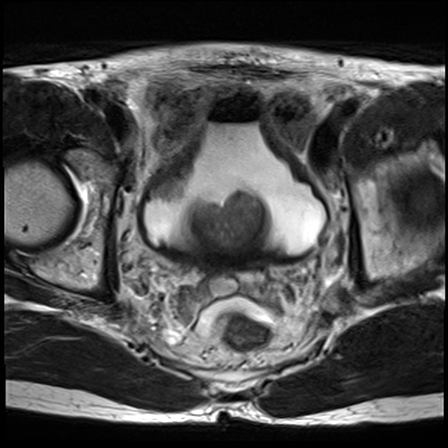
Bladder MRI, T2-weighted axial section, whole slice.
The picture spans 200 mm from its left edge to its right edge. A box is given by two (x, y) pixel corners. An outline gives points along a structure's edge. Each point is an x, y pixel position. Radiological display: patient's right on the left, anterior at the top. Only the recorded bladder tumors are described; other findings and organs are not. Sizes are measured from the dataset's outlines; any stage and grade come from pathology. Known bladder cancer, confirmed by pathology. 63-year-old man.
A tumor is seen on the patient's right; it measures 25 x 13 mm on this slice.
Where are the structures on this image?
The tumor is seen at outline (188, 163) (193, 167) (195, 171) (188, 182) (185, 195) (179, 200) (153, 200) (147, 198) (147, 192) (178, 178) (184, 172).
Pathology recorded a high-grade, non-muscle-invasive tumor (pT1).